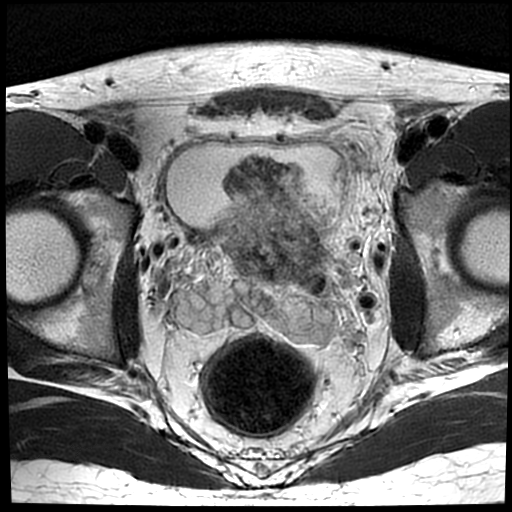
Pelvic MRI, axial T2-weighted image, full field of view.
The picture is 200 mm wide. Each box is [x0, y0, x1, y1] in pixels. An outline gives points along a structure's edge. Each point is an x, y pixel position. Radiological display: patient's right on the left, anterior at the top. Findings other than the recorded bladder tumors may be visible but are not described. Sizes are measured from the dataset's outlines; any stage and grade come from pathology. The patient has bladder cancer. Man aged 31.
Findings: A bladder tumor measures 60 x 45 mm in this plane.
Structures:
- Bladder tumor: outline 251,154 302,168 307,204 324,248 325,284 316,293 249,280 206,231 233,203 223,188 227,171
Pathology: muscle-invasive bladder cancer, pT4, high grade.